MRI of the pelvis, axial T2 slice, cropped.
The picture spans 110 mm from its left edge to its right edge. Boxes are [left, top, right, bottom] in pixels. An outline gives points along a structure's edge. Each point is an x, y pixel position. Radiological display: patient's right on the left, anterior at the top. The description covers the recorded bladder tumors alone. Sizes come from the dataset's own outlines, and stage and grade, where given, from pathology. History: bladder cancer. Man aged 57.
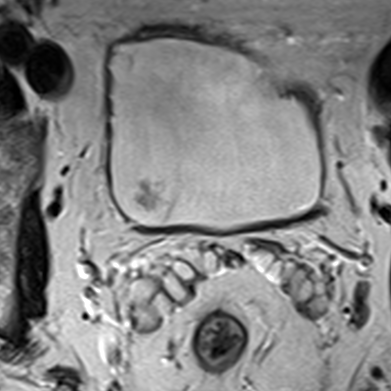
A tumor on the patient's right measures 9 x 8 mm in this plane. This slice lies below its largest section.
The tumor lies at box [134, 178, 159, 208].